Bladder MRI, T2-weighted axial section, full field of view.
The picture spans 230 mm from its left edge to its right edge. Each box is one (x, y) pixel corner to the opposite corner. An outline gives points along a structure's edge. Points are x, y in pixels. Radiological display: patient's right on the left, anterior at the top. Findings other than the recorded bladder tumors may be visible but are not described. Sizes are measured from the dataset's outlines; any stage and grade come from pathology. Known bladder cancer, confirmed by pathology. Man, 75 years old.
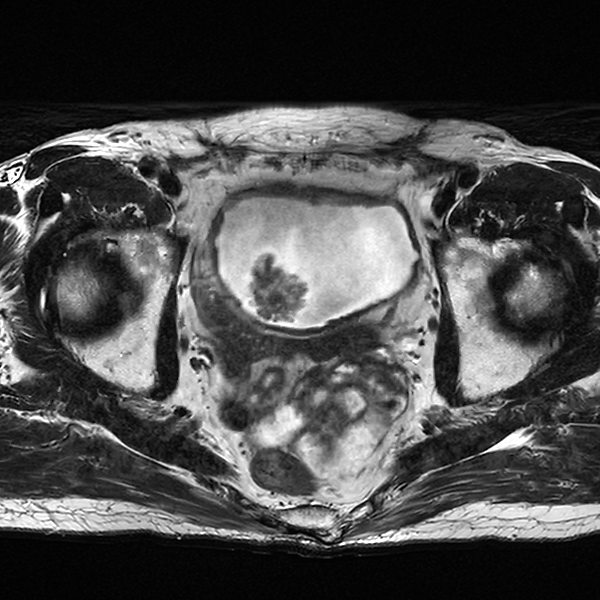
A mass is seen; it measures 28 x 23 mm on this slice.
Mass: outline 264,252 275,268 299,273 308,286 303,308 290,320 265,320 248,292 248,270.
Pathology: muscle-invasive bladder cancer, pT3, high grade.